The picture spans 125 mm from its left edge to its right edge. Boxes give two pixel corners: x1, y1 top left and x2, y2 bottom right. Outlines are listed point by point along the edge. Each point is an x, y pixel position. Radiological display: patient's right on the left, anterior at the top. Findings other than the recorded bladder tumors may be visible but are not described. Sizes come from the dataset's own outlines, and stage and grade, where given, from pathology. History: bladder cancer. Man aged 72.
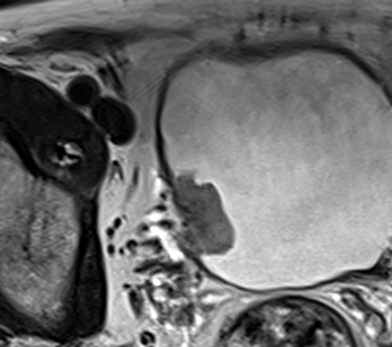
Bladder MRI, axial T2 slice, cropped.
Findings: There is a tumor on the patient's right, 31 x 20 mm on this image.
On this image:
- Tumor: box x1=174 y1=168 x2=236 y2=257
On pathology this was non-muscle-invasive (T1, invading subepithelial connective tissue) and high grade.